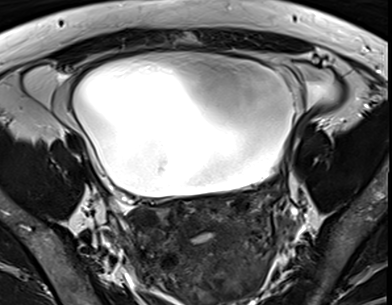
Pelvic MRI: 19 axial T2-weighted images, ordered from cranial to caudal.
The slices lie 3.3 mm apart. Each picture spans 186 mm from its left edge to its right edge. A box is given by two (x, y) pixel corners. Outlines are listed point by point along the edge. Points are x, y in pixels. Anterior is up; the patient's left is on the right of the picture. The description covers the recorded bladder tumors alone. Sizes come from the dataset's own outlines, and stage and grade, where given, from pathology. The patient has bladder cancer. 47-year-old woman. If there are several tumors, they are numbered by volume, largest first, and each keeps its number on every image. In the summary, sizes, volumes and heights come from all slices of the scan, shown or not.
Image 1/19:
The slice passes just above the recorded tumor.
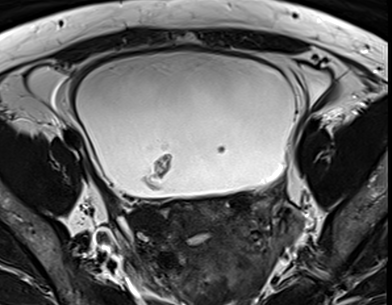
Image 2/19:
There is a mass, 21 x 13 mm on this image. Its largest section is on another slice. Position: mass box (141, 151)-(171, 191).
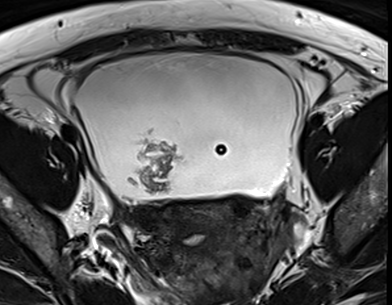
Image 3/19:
There are two recorded tumor areas on this image, sized in this plane. Tumor (larger area) at box (133, 126)-(182, 195): 34 x 26 mm, above its largest section. Tumor (smaller area) at box (126, 174)-(137, 190): 9 x 4 mm to the patient's right of the midline.
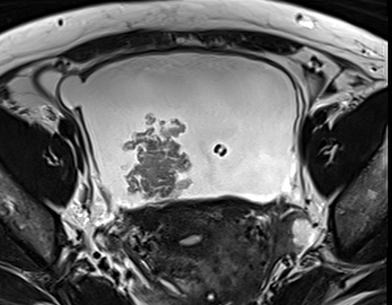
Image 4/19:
There is a mass, 45 x 38 mm on this image. This slice lies above its largest section. Position: mass box (120, 110)-(191, 200).
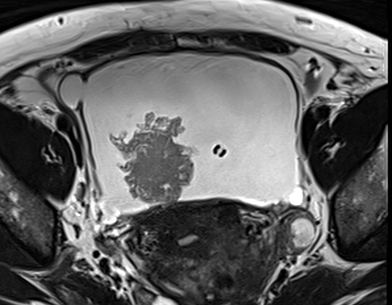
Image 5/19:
A mass measures 47 x 47 mm in this plane. Position: mass box (107, 110)-(195, 204).
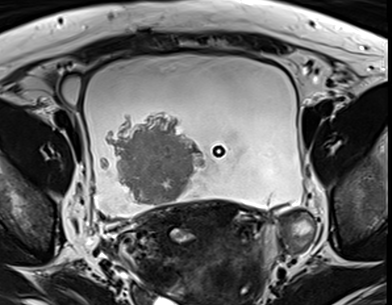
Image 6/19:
There are two recorded tumor areas on this image, sized in this plane. Tumor (larger area) at box (105, 109)-(209, 207): 53 x 49 mm. Tumor (smaller area) at box (100, 159)-(107, 169): 5 x 4 mm to the patient's right of the midline.
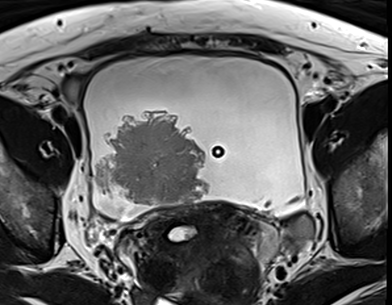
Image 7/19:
Two tumor areas are recorded; sizes are in this plane. Tumor (larger area) at box (93, 109)-(208, 207): 57 x 52 mm. Tumor (smaller area) at box (264, 200)-(271, 208): 5 x 3 mm on the patient's left.
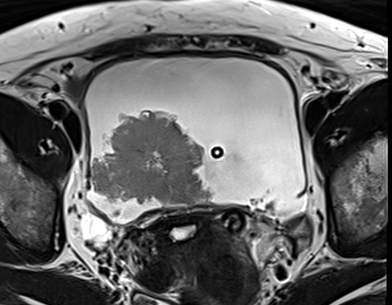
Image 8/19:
Three tumor areas are recorded; sizes are in this plane. Tumor (largest area) at box (92, 109)-(215, 205): 63 x 54 mm. Tumor (smaller area) at outline (250, 197) (265, 197) (257, 208) (274, 199) (274, 211) (288, 211) (288, 215) (258, 213): 20 x 10 mm to the patient's left of the midline. Tumor (smaller area) at box (264, 185)-(270, 192): 5 x 3 mm on the patient's left.
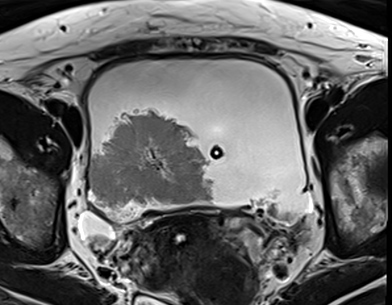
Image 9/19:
Two tumor areas are recorded; sizes are in this plane. Tumor (larger area) at box (88, 107)-(213, 209): 63 x 59 mm mainly on the patient's right. Tumor (smaller area) at outline (276, 187) (280, 192) (274, 196) (274, 203) (278, 204) (279, 209) (301, 209) (300, 217) (295, 224) (280, 222) (267, 212) (265, 204) (250, 203) (251, 199) (272, 195): 26 x 16 mm on the patient's left.
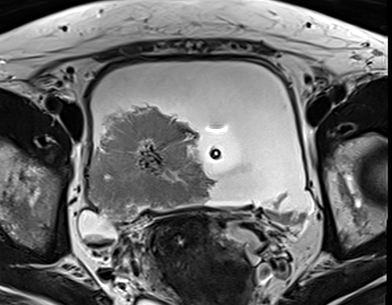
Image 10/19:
There are two recorded tumor areas on this image, sized in this plane. Tumor (larger area) at box (89, 101)-(217, 221): 64 x 63 mm mainly on the patient's right. Tumor (smaller area) at outline (283, 190) (288, 190) (288, 195) (280, 201) (280, 205) (276, 207) (278, 212) (283, 212) (286, 209) (287, 213) (291, 213) (292, 209) (307, 209) (307, 217) (299, 228) (275, 225) (265, 212) (265, 209) (272, 209) (272, 205) (268, 204) (272, 203) (276, 195): 21 x 18 mm on the patient's left.
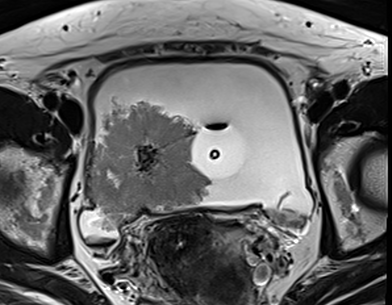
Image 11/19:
Two tumor areas are recorded; sizes are in this plane. Tumor (larger area) at box (89, 95)-(212, 230): 70 x 68 mm mainly to the patient's right of the midline. Tumor (smaller area) at outline (288, 188) (290, 188) (290, 195) (282, 200) (282, 205) (287, 209) (295, 212) (305, 212) (308, 215) (308, 218) (305, 220) (301, 229) (295, 229) (291, 226) (280, 226) (276, 224) (275, 218) (270, 213) (265, 212) (266, 207) (268, 204) (274, 204) (278, 200) (279, 195): 22 x 19 mm to the patient's left of the midline.
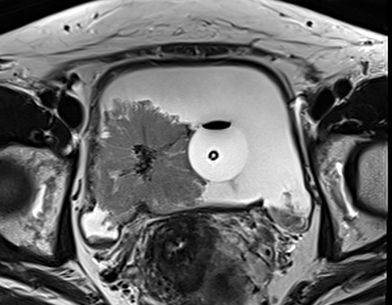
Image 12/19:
There are two recorded tumor areas on this image, sized in this plane. Tumor (larger area) at box (93, 97)-(207, 233): 67 x 58 mm mainly on the patient's right. Tumor (smaller area) at box (270, 188)-(307, 230): 22 x 17 mm on the patient's left.
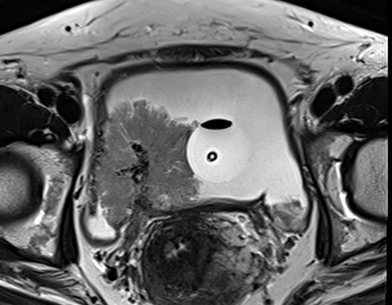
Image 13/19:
There are two recorded tumor areas on this image, sized in this plane. Tumor (larger area) at box (92, 99)-(202, 229): 66 x 61 mm to the patient's right of the midline. Tumor (smaller area) at box (271, 196)-(305, 230): 19 x 16 mm to the patient's left of the midline.
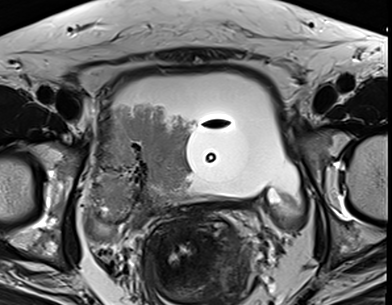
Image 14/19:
Two tumor areas are recorded; sizes are in this plane. Tumor (larger area) at box (95, 103)-(199, 233): 71 x 58 mm to the patient's right of the midline. Tumor (smaller area) at box (267, 185)-(301, 221): 22 x 14 mm on the patient's left.
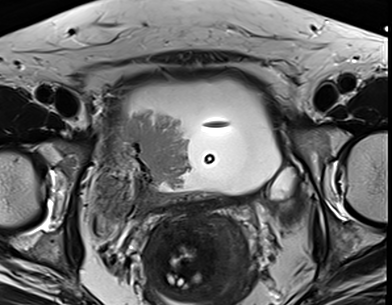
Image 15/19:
There are two recorded tumor areas on this image, sized in this plane. Tumor (larger area) at box (103, 109)-(192, 220): 58 x 45 mm on the patient's right. Tumor (smaller area) at box (270, 178)-(298, 212): 18 x 14 mm on the patient's left.
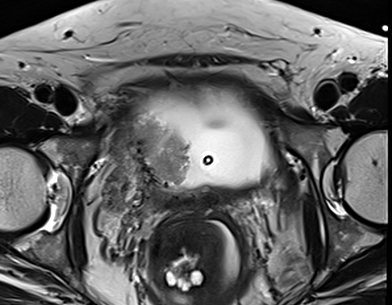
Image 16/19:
A mass measures 44 x 25 mm in this plane. This slice lies below its largest section. Position: mass box (133, 108)-(190, 188).
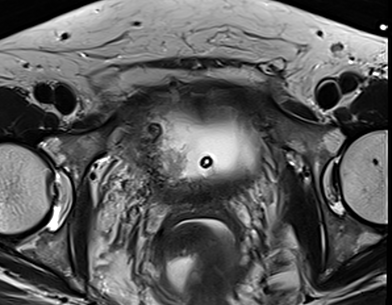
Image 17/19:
There is a mass, 21 x 15 mm on this image. It is larger on other slices. Position: mass box (158, 134)-(186, 177).
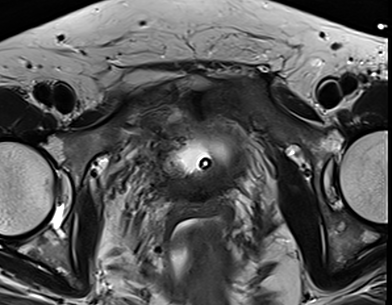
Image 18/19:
There is a mass, 14 x 11 mm on this image. It is larger on other slices. Position: mass box (166, 153)-(188, 175).
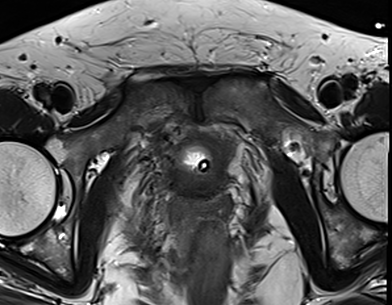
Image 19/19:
This image lies below the recorded tumor.
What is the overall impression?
A single bladder tumor is recorded. The tumor: 70 x 68 x 56 mm mainly on the patient's right, about 88 mL; largest cross-section at or near image 11. Pathology: non-muscle-invasive bladder cancer, pTa, low grade.